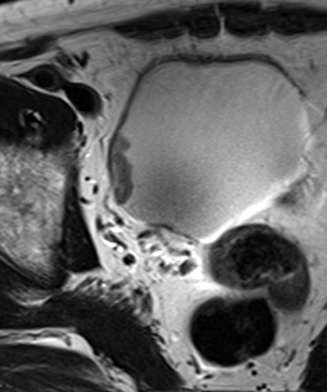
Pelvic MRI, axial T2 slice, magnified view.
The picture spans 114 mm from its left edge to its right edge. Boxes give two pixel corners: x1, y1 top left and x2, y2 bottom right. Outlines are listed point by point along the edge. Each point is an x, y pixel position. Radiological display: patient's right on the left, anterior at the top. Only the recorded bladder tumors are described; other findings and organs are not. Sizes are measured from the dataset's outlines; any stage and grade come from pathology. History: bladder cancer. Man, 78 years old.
There is a tumor on the patient's right, 26 x 8 mm on this image.
The tumor lies at box x1=113 y1=131 x2=133 y2=205.
Pathology result: pT1, invading subepithelial connective tissue; high grade.